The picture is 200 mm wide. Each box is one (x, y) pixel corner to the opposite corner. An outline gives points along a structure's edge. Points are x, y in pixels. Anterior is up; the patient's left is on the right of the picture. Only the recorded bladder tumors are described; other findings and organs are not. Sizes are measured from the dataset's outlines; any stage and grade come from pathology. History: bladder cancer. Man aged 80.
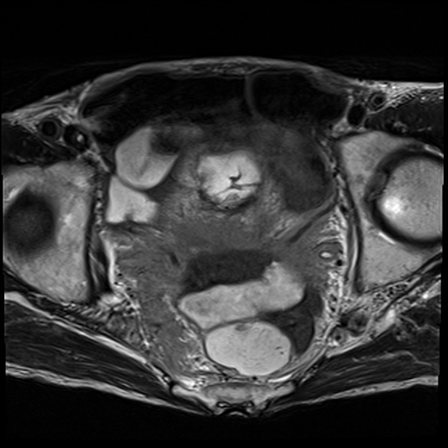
Bladder MRI, axial T2 slice, whole slice.
There is a tumor, 10.9 x 8.8 cm on this image.
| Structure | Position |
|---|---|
| tumor | box (111, 157) to (341, 356) |
Pathology recorded a high-grade, muscle-invasive tumor (pT4).